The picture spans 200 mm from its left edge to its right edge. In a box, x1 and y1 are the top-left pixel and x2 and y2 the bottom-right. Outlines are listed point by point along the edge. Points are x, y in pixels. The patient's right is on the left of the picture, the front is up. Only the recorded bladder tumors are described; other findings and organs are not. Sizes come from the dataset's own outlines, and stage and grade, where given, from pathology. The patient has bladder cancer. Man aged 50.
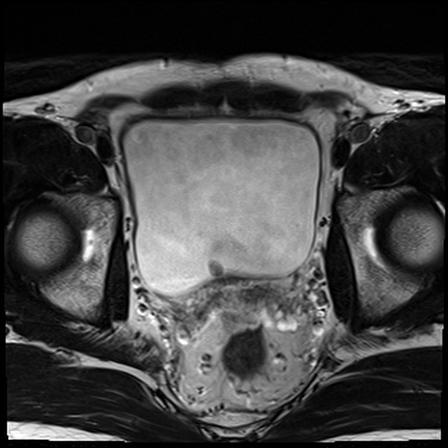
MRI of the bladder, T2-weighted axial section, whole slice.
A tumor is seen; it measures 9 x 7 mm on this slice.
The tumor is seen at box x1=207 y1=259 x2=223 y2=276.
Pathology result: pTa, non-invasive papillary carcinoma; low grade.